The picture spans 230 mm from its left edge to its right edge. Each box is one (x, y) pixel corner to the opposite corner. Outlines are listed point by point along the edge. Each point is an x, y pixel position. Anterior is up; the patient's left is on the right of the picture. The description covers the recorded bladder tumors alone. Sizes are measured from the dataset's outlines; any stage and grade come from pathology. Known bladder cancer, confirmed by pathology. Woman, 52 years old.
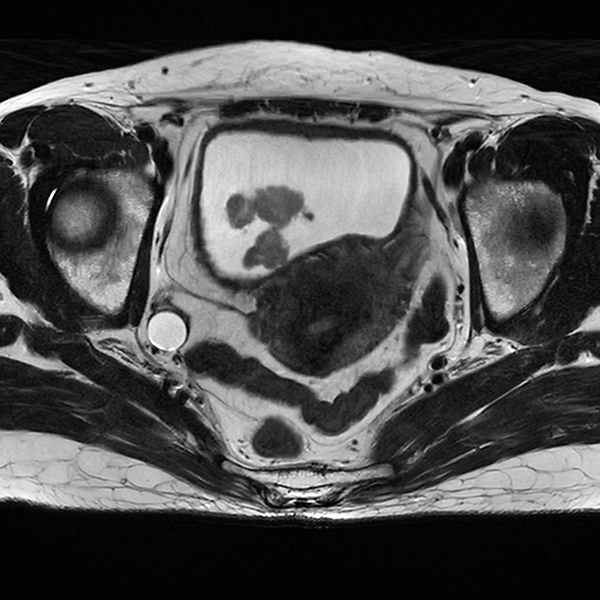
Bladder MRI, axial T2 slice, whole slice.
There is a bladder tumor, 38 x 35 mm on this image. It is larger on other slices.
The bladder tumor lies at outline 258,185 302,189 306,208 315,215 312,220 299,215 283,230 291,260 276,269 243,268 248,242 265,229 264,223 234,228 223,216 227,196 233,192 249,194.